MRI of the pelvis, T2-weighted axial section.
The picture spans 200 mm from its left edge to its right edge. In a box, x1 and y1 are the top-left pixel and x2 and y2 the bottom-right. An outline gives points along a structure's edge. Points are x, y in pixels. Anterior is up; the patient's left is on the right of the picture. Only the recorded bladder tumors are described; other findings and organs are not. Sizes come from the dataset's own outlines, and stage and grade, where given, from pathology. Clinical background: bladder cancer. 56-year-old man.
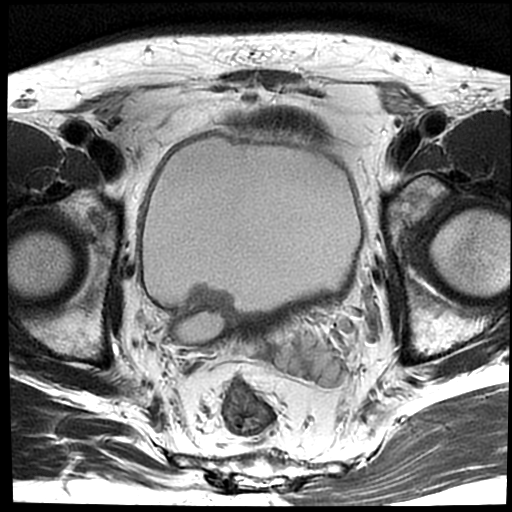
The tumor lies at outline 200,281 206,282 212,289 224,290 231,294 234,306 225,309 216,306 186,305 189,289.
A tumor on the patient's right measures 20 x 11 mm in this plane.
Pathology result: pT2, invading muscle; high grade.